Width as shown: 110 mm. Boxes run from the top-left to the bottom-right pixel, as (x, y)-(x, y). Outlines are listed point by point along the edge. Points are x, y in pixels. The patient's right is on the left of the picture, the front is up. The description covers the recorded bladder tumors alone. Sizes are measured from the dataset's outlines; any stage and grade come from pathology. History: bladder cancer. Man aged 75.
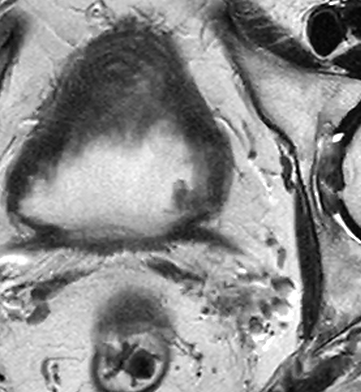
MRI of the bladder, T2-weighted axial section.
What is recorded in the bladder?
There is a bladder tumor on the patient's left, 2.3 x 1.2 cm on this image. It is larger on other slices.
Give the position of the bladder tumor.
Box (171, 150)-(210, 219).